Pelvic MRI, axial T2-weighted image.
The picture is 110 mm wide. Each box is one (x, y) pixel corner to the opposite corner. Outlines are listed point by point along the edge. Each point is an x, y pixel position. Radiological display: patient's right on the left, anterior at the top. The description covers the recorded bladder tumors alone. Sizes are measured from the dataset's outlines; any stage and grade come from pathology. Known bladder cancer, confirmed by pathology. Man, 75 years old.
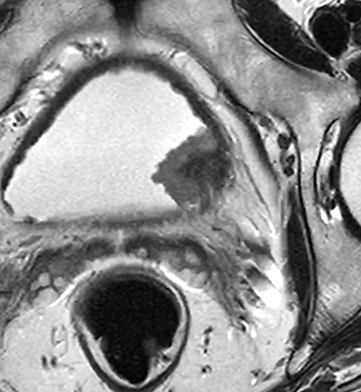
A tumor on the patient's left measures 2.6 x 2.1 cm in this plane.
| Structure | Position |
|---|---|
| tumor | box (151, 124) to (221, 206) |
Pathology recorded a high-grade, muscle-invasive tumor (pT2).